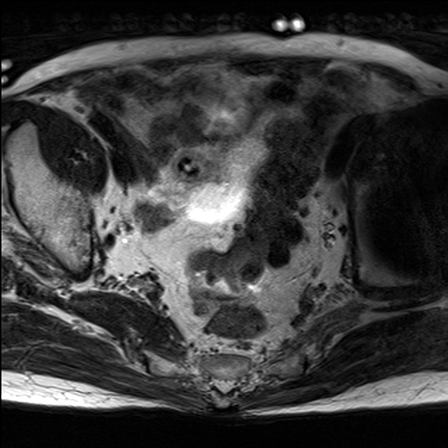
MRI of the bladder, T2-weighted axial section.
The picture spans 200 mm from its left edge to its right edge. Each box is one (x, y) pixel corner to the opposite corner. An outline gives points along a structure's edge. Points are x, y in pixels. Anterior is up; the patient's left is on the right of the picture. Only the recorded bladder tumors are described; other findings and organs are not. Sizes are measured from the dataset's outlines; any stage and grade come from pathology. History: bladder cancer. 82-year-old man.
A bladder tumor is seen; it measures 2.4 x 1.7 cm on this slice.
The bladder tumor is seen at outline 238,142 254,143 265,153 256,160 244,177 220,177 217,170 217,151 220,147 227,147 230,151 231,147.
Pathology result: pT2, invading muscle; high grade.